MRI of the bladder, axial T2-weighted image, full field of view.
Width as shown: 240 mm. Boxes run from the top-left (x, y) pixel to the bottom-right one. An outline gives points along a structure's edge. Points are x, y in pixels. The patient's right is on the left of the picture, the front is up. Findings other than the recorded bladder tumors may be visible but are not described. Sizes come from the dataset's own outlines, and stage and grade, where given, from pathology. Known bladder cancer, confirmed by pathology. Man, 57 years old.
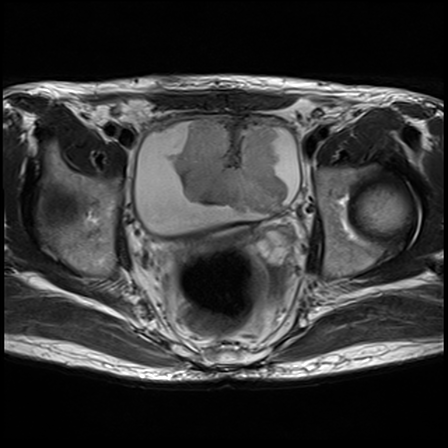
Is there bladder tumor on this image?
A bladder tumor measures 74 x 66 mm in this plane.
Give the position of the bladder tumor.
Outline 186,116 279,119 270,125 277,133 273,142 277,161 272,170 284,184 283,202 290,206 273,214 228,205 191,203 179,177 164,160 182,153 188,128 198,119.
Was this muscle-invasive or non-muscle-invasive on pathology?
Pathology recorded a low-grade, muscle-invasive tumor (pT2).